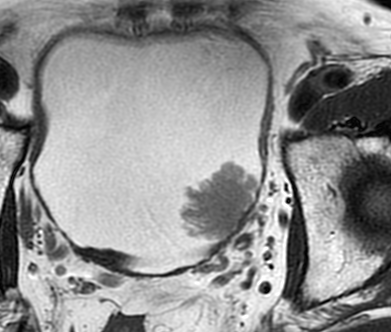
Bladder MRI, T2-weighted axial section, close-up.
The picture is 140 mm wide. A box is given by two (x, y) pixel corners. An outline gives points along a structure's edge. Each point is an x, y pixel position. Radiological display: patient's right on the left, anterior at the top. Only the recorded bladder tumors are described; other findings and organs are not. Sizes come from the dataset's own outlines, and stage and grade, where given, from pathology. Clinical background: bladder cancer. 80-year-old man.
A bladder tumor on the patient's left measures 3.3 x 2.4 cm in this plane.
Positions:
- Bladder tumor: outline (228, 161) (246, 168) (253, 176) (259, 178) (252, 192) (251, 207) (242, 213) (231, 233) (221, 239) (189, 236) (178, 212) (185, 186) (211, 174) (218, 164)
On pathology this was non-muscle-invasive (Ta, non-invasive papillary carcinoma) and low grade.